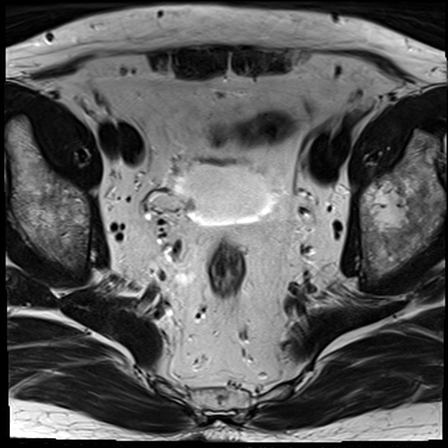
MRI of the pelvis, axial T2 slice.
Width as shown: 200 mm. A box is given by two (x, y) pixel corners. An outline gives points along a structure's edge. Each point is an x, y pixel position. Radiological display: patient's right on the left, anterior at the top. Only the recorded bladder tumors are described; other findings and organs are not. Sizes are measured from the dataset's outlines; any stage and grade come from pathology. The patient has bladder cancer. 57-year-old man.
There is a bladder tumor on the patient's right, 7 x 7 mm on this image. Its largest section is on another slice.
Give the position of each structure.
The bladder tumor is seen at box (181, 197)-(195, 212).